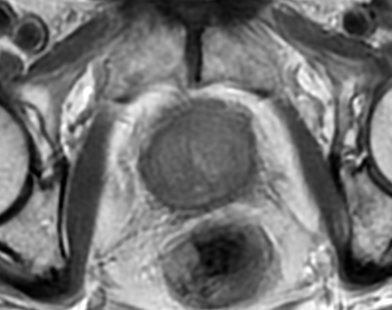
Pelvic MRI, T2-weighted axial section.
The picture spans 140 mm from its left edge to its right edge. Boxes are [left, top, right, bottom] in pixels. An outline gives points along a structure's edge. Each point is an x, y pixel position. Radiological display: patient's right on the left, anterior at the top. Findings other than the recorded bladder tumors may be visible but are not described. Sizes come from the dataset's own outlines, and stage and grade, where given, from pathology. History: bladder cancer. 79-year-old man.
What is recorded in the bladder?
A bladder tumor measures 31 x 18 mm in this plane.
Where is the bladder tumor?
Outline 201,103 230,103 248,118 260,142 252,171 226,163 209,146.
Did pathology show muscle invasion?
Pathology recorded a high-grade, muscle-invasive tumor (pT2).